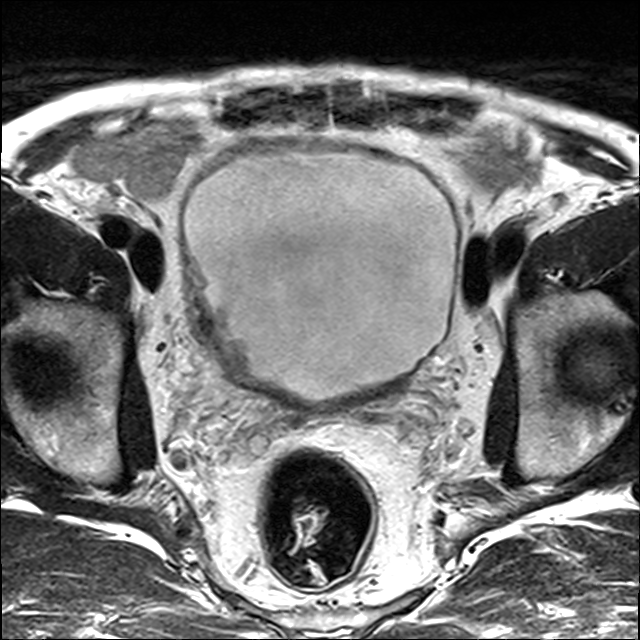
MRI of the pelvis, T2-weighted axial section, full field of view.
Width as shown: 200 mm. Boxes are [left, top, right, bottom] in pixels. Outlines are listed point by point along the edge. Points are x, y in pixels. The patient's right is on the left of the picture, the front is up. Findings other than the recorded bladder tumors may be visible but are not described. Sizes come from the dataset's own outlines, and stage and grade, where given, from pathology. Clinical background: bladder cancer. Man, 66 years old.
Findings: A bladder tumor to the patient's right of the midline measures 4.9 x 1.5 cm in this plane.
Structures:
- Bladder tumor: outline 184,250 195,251 207,269 211,305 222,315 227,337 244,340 247,365 253,375 262,380 261,387 237,382 224,375 200,349 182,310 179,296 179,263
Pathology result: pT3, invading perivesical tissue; high grade.